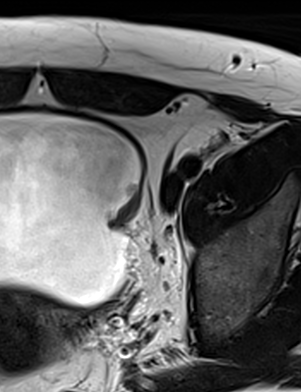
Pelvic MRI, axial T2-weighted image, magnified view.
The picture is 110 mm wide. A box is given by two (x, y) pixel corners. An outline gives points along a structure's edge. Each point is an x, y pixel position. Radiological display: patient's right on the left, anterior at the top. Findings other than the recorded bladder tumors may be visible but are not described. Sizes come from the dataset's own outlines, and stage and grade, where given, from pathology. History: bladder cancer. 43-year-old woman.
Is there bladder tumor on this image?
A bladder mass is seen to the patient's left of the midline; it measures 20 x 7 mm on this slice. Its largest section is on another slice.
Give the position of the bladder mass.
Outline (131, 182) (136, 182) (137, 189) (136, 203) (129, 208) (131, 213) (120, 225) (122, 230) (108, 228) (107, 223) (108, 220) (117, 213) (119, 206) (129, 199) (127, 185).